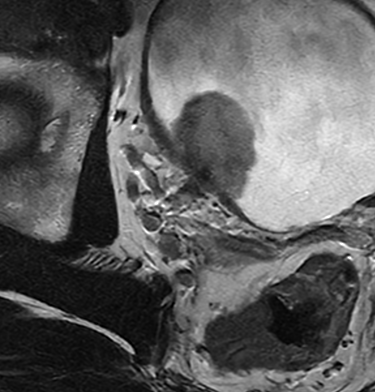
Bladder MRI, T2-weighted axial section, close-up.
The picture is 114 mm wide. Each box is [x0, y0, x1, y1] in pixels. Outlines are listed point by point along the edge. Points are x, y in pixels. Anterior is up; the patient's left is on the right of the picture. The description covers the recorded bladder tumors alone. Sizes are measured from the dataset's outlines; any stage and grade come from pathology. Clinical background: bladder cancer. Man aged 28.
The mass is seen at outline 208,88 245,108 260,153 241,192 231,200 191,171 172,146 184,101.
A mass on the patient's right measures 35 x 26 mm in this plane.
Pathology recorded a high-grade, muscle-invasive tumor (pT2).